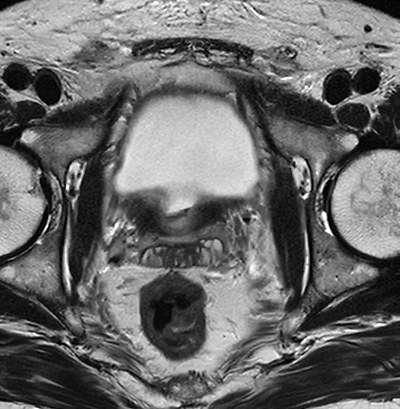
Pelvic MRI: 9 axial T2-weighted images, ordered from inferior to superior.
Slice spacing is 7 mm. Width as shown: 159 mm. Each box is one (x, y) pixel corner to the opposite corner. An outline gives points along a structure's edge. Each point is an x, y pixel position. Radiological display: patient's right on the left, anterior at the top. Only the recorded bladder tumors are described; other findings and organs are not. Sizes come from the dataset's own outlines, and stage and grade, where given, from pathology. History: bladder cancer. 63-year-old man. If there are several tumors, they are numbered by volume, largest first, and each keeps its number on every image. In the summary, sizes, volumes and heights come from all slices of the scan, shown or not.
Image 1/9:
The slice passes just below the recorded tumor.
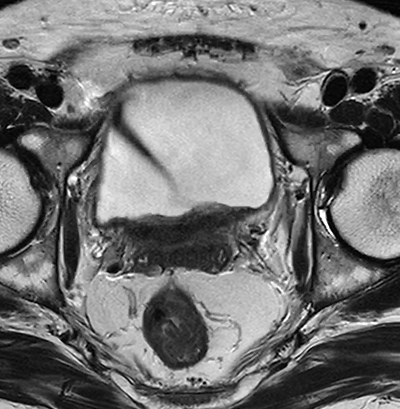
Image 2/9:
There is a mass, 6.4 x 1.6 cm on this image. This slice lies below its largest section. Position: mass box (102, 202) to (261, 243).
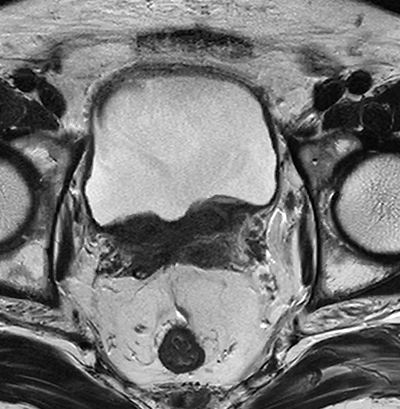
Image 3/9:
A mass measures 6.7 x 1.8 cm in this plane. Its largest section is on another slice. Position: mass box (99, 195) to (266, 250).
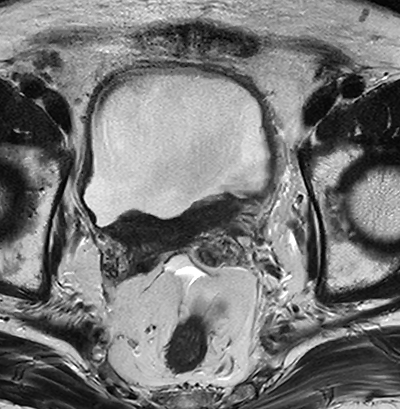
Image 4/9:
A mass is seen; it measures 6.2 x 1.8 cm on this slice. Its largest section is on another slice. Position: mass box (100, 193) to (252, 244).
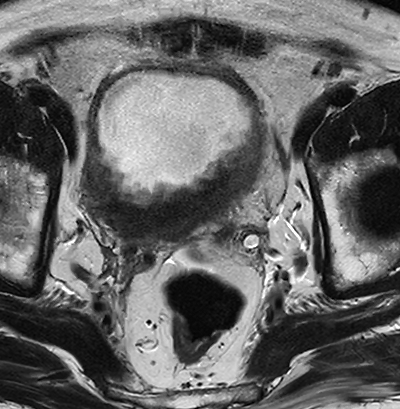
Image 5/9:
A mass is seen; it measures 8.2 x 5.1 cm on this slice. Position: mass outline 244,94 253,97 268,124 263,162 246,196 188,243 168,250 119,240 91,221 78,189 82,163 96,145 117,160 129,183 151,188 164,180 191,180 243,137 249,125 237,102.
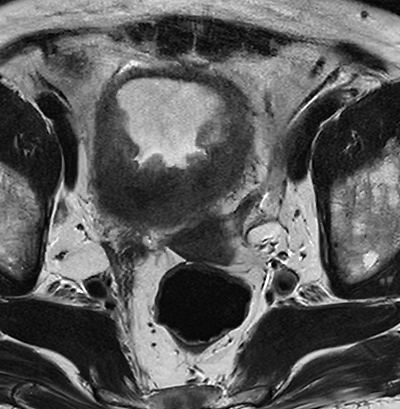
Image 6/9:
There is a mass, 7.5 x 6.4 cm on this image. Position: mass box (88, 75) to (253, 229).
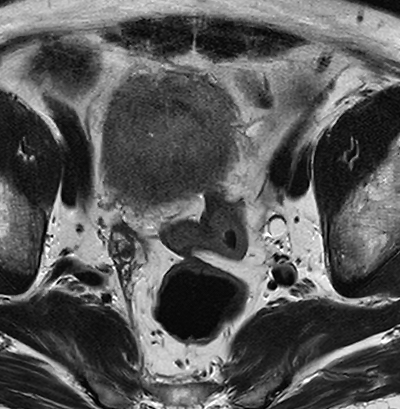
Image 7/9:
There is a mass, 6.2 x 5.5 cm on this image. Position: mass box (97, 70) to (237, 203).
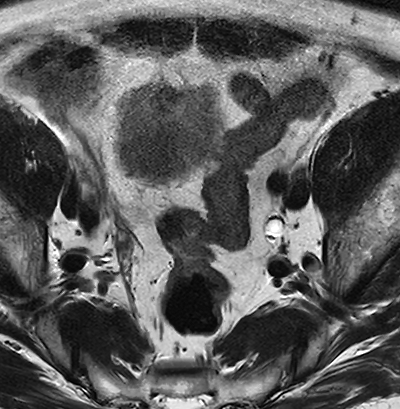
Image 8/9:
A mass measures 4.9 x 4.2 cm in this plane. Position: mass box (118, 81) to (219, 178).
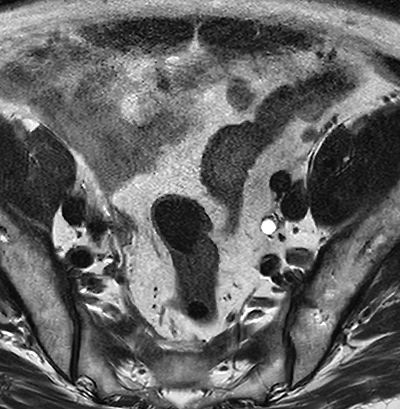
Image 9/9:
This image lies above the recorded tumor.
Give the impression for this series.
A single bladder tumor is recorded. The tumor: 6.2 x 5.5 x 5.2 cm, about 70 mL; largest cross-section at or near image 7. Pathology result: pT2, invading muscle; high grade.